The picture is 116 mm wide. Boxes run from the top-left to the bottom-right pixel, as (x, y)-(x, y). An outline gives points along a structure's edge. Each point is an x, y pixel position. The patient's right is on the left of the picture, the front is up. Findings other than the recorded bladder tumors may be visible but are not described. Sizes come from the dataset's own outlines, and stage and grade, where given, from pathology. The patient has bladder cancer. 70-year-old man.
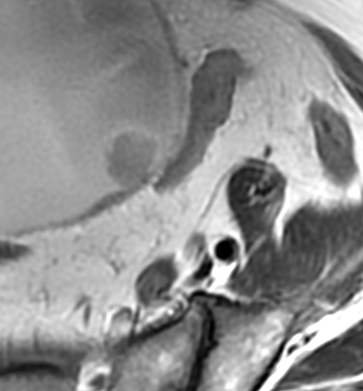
Bladder MRI, axial T2-weighted image, cropped.
A mass to the patient's left of the midline measures 20 x 19 mm in this plane.
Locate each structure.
Mass: box (104, 130)-(158, 189).
Recorded pathology: non-muscle-invasive, T1.